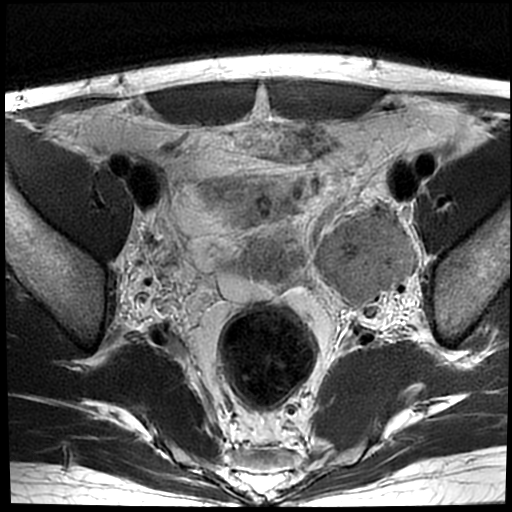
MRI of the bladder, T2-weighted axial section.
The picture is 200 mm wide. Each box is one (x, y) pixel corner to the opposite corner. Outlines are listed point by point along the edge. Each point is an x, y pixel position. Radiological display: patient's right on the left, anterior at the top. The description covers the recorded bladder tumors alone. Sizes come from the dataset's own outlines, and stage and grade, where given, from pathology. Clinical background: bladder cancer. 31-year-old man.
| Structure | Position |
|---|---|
| mass | outline 257,227 297,236 308,248 307,262 289,268 277,281 254,281 225,267 228,258 245,249 |
There is a mass, 3.4 x 2.2 cm on this image. Its largest section is on another slice.